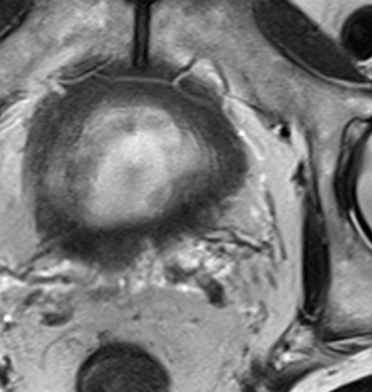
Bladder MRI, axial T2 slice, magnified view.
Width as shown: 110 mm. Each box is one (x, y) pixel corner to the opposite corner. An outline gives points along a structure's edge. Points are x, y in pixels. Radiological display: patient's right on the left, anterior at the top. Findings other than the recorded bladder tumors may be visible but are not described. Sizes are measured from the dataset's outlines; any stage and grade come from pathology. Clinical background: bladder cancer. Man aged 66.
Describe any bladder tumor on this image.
A bladder tumor is seen; it measures 9 x 6 mm on this slice. It is larger on other slices.
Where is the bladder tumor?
Box (146, 184) to (173, 209).